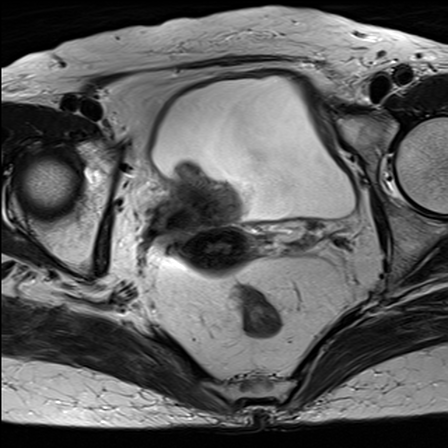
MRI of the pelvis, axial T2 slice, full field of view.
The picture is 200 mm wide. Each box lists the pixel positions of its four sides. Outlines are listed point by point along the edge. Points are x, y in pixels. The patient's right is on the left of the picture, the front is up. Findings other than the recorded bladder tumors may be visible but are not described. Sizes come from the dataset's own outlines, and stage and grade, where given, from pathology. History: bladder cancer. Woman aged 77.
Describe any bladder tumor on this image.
A mass measures 4.1 x 1.7 cm in this plane.
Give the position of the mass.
Outline (182, 158) (196, 158) (209, 177) (228, 179) (244, 200) (248, 210) (247, 216) (237, 220) (223, 220) (214, 216) (210, 203) (200, 193) (185, 185) (182, 178) (172, 174) (174, 164).
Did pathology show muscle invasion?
Pathology recorded a high-grade, muscle-invasive tumor (pT2).